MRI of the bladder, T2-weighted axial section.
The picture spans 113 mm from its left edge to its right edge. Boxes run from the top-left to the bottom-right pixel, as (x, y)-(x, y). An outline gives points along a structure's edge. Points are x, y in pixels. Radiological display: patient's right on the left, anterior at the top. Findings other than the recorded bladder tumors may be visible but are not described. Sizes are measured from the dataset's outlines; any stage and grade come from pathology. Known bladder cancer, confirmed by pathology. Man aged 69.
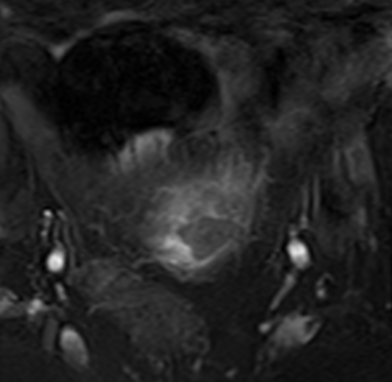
The bladder mass is seen at outline (205, 216) (227, 216) (241, 227) (244, 236) (224, 236) (199, 258) (183, 244) (180, 227).
A bladder mass is seen; it measures 1.9 x 1.4 cm on this slice.
Pathology: muscle-invasive bladder cancer, pT2, high grade.